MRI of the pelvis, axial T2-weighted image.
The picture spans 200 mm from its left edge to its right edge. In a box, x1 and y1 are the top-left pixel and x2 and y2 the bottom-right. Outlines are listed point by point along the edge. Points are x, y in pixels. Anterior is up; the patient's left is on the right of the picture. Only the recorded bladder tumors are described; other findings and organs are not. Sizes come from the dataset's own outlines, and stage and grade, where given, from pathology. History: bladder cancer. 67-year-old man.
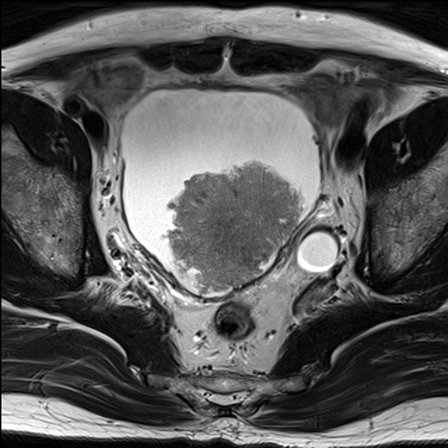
There is a mass, 6.7 x 5.5 cm on this image.
On this image:
- Mass: outline 255,158 296,179 304,199 301,216 262,272 219,293 199,293 193,273 179,272 160,235 172,226 165,205 192,174
Recorded pathology: muscle-invasive, T4.